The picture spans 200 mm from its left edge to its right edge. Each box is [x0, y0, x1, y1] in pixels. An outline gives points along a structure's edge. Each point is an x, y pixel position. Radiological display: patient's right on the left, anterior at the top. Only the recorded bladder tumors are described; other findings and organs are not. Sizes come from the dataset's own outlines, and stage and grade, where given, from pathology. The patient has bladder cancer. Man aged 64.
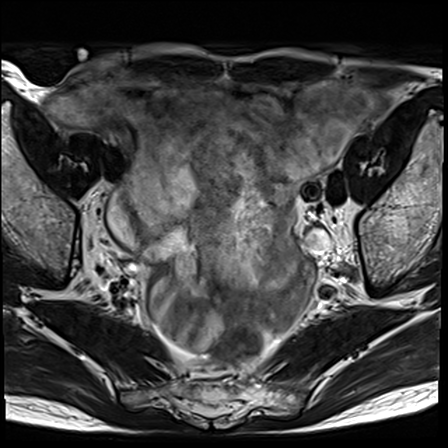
MRI of the bladder, axial T2 slice.
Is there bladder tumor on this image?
There is a bladder tumor to the patient's left of the midline, 4.5 x 1.9 cm on this image. Its largest section is on another slice.
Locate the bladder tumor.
Outline 290,189 297,205 293,233 300,255 286,277 268,286 259,277 258,266 261,251 272,238 272,198 276,191.